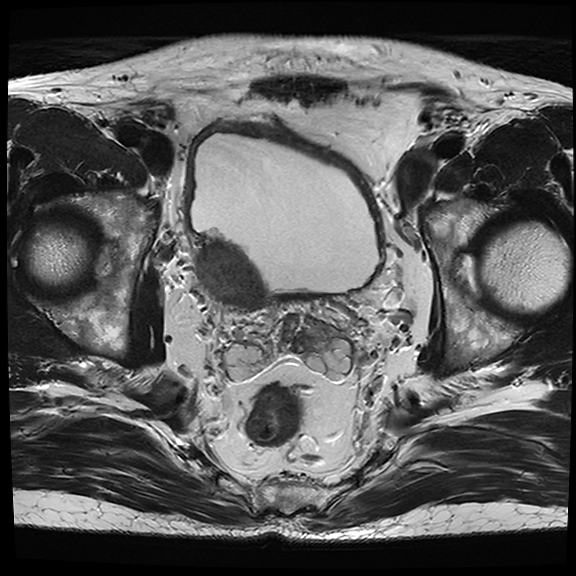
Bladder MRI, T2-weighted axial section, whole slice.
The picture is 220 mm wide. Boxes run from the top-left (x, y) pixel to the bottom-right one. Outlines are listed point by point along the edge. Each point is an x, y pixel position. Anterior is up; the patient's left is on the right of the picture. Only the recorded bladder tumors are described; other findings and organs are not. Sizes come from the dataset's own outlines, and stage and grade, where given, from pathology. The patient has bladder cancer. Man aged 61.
A tumor is seen on the patient's right; it measures 3.9 x 2.2 cm on this slice.
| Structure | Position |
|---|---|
| tumor | box (194, 227) to (266, 310) |
Pathology recorded a high-grade, muscle-invasive tumor (pT3).